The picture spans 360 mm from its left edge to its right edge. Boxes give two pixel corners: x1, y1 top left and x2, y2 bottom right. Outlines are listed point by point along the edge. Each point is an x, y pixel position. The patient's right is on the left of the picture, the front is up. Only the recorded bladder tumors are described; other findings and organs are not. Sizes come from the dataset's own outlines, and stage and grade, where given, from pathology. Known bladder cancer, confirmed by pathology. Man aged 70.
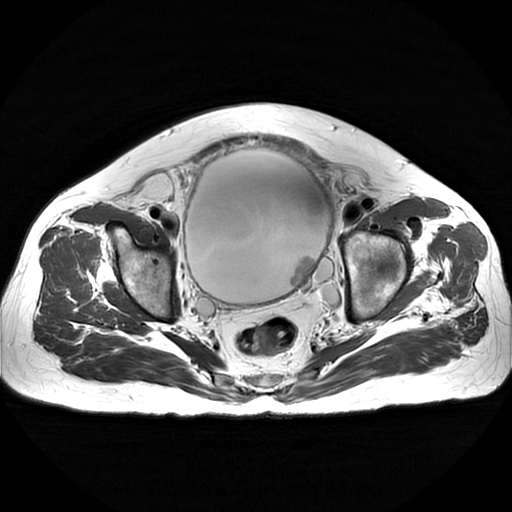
Pelvic MRI, T2-weighted axial section.
There is a bladder tumor to the patient's left of the midline, 25 x 12 mm on this image.
The bladder tumor is seen at outline 308,256 314,258 317,262 314,271 307,273 303,277 304,279 298,284 292,284 289,279 294,275 294,272 303,259.
On pathology this was non-muscle-invasive (T1, invading subepithelial connective tissue) and high grade.